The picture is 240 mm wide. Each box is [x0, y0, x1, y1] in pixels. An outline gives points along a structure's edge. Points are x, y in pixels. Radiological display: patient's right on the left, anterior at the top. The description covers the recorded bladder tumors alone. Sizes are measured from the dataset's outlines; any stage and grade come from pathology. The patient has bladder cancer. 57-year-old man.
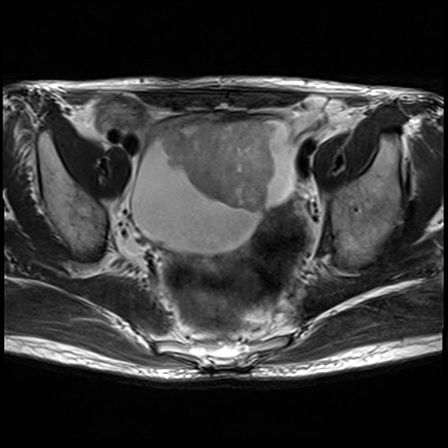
MRI of the pelvis, axial T2 slice, whole slice.
Two tumor areas are recorded; sizes are in this plane. Area 1: 62 x 55 mm. Area 2: 22 x 18 mm on the patient's right, larger on other slices.
Tumor area 1 lies at box [181, 116, 275, 210].
Tumor area 2 is seen at box [161, 129, 189, 167].
Pathology, the same for each: muscle-invasive, pT2, low grade.